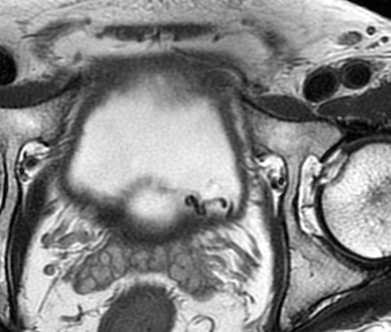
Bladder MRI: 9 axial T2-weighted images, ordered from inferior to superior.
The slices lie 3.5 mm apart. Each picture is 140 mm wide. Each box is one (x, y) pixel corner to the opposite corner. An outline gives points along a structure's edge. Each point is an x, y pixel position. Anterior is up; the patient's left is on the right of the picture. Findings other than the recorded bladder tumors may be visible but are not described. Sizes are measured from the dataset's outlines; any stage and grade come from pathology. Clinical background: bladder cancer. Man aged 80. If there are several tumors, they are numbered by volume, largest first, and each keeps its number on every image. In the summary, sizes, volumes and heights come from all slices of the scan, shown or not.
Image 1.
The slice passes just below the recorded tumor.
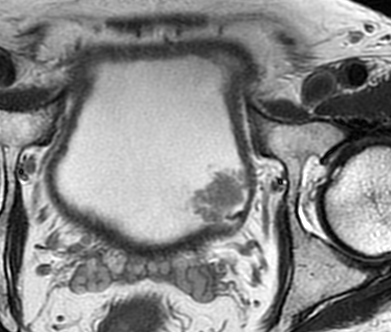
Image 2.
There is a tumor to the patient's left of the midline, 26 x 18 mm on this image. Its largest section is on another slice. Position: tumor box (185, 166) to (249, 220).
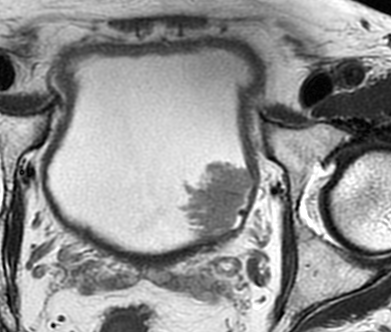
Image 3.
A tumor to the patient's left of the midline measures 31 x 25 mm in this plane. Position: tumor box (174, 160) to (253, 234).
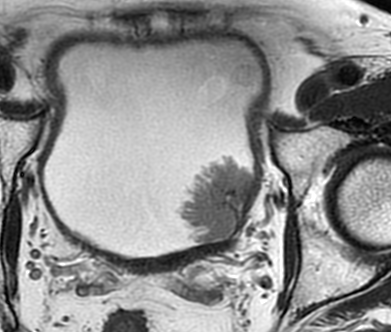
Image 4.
A tumor is seen to the patient's left of the midline; it measures 34 x 24 mm on this slice. Position: tumor box (176, 153) to (256, 242).
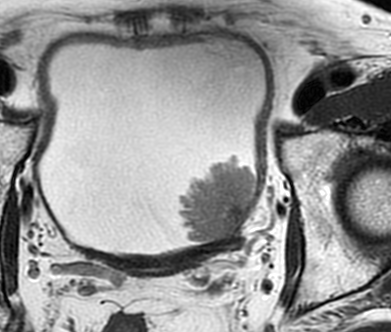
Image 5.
A tumor to the patient's left of the midline measures 36 x 24 mm in this plane. Position: tumor box (176, 154) to (256, 241).
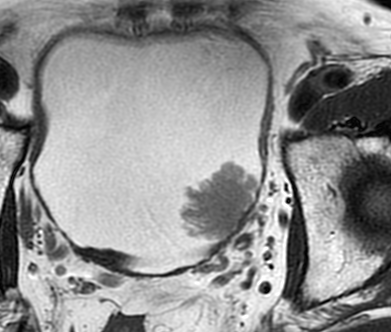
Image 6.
A tumor on the patient's left measures 33 x 24 mm in this plane. Position: tumor box (178, 161) to (259, 240).
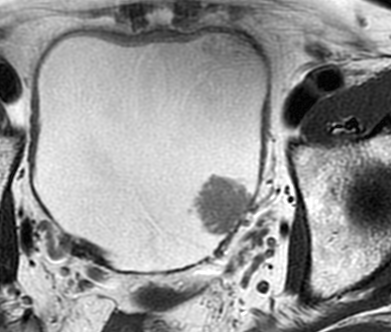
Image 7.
A tumor is seen on the patient's left; it measures 23 x 23 mm on this slice. Position: tumor box (194, 173) to (254, 235).
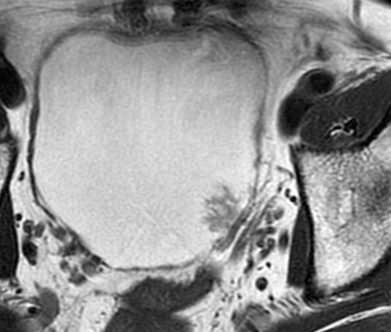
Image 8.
There is a tumor to the patient's left of the midline, 18 x 14 mm on this image. Its largest section is on another slice. Position: tumor box (201, 184) to (243, 232).
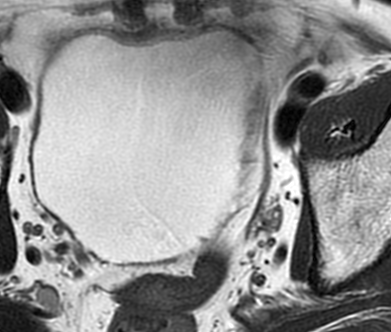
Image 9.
This image lies above the recorded tumor.
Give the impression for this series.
- There is one recorded bladder tumor.
- The tumor: 36 x 24 x 24 mm to the patient's left of the midline, about 11 mL; largest cross-section at or near image 5.
- Pathology result: pTa, non-invasive papillary carcinoma; low grade.